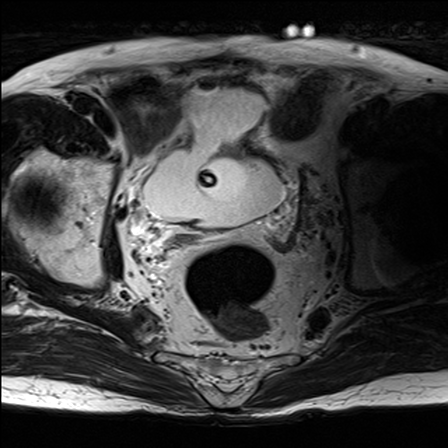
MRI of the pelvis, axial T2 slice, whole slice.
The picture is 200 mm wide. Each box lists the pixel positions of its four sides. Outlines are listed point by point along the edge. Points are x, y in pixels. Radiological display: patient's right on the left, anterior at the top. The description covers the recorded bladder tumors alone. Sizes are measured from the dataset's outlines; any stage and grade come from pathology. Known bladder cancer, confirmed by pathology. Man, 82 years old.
A bladder mass measures 21 x 10 mm in this plane. It is larger on other slices.
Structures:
- Bladder mass: outline (245, 133) (249, 133) (245, 153) (240, 156) (210, 157) (221, 142) (234, 140)